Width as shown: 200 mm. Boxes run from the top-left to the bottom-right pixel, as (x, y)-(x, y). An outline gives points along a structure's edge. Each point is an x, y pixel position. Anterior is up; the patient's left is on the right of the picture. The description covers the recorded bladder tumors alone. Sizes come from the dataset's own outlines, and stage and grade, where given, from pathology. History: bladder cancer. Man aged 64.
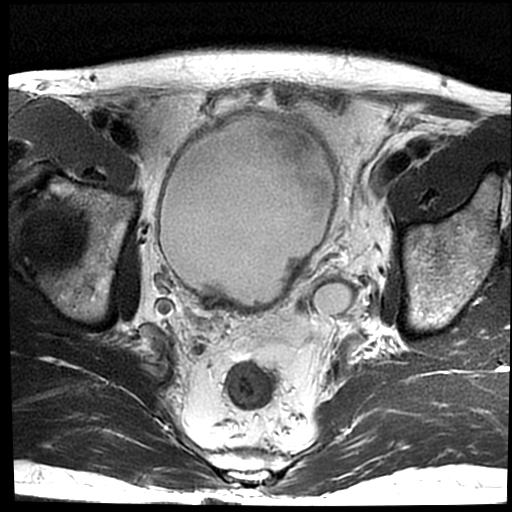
Bladder MRI, axial T2 slice, full field of view.
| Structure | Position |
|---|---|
| tumor area 1 | outline (215, 282) (220, 283) (223, 292) (237, 302) (236, 304) (214, 304) (206, 308) (201, 306) (203, 284) |
| tumor area 2 | outline (291, 256) (302, 257) (302, 260) (293, 271) (284, 292) (281, 293) (280, 276) (287, 267) (288, 259) |
| tumor area 3 | box (253, 301)-(261, 306) |
Three tumor areas are recorded; sizes are in this plane. Area 1: 1.6 x 1.2 cm on the patient's right. Area 2: 1.7 x 0.6 cm. Area 3: 4 x 3 mm.
Pathology recorded a high-grade, muscle-invasive tumor (pT2).